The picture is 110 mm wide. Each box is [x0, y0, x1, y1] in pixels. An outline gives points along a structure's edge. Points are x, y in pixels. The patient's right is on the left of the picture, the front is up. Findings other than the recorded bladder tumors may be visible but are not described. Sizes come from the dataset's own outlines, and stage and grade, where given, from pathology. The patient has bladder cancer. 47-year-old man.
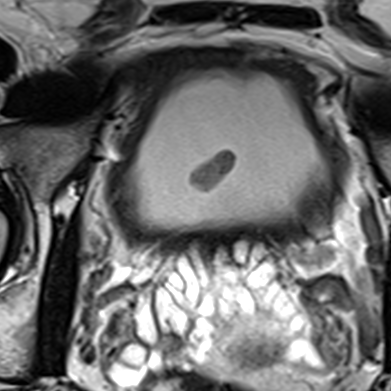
MRI of the bladder, T2-weighted oblique axial section, magnified view.
The bladder mass occupies box [187, 149, 237, 193].
A bladder mass is seen; it measures 16 x 9 mm on this slice.
Pathology: non-muscle-invasive bladder cancer, pTa, low grade.